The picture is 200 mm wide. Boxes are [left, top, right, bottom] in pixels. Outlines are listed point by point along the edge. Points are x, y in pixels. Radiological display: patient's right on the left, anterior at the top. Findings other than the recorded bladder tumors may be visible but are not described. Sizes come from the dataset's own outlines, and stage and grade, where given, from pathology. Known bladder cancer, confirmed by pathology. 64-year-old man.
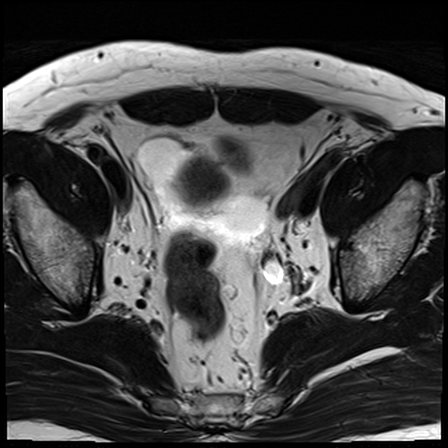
MRI of the pelvis, T2-weighted axial section.
[{"name": "tumor", "at": "box [253, 190, 280, 209]"}]
A tumor to the patient's left of the midline measures 14 x 12 mm in this plane. Its largest section is on another slice.